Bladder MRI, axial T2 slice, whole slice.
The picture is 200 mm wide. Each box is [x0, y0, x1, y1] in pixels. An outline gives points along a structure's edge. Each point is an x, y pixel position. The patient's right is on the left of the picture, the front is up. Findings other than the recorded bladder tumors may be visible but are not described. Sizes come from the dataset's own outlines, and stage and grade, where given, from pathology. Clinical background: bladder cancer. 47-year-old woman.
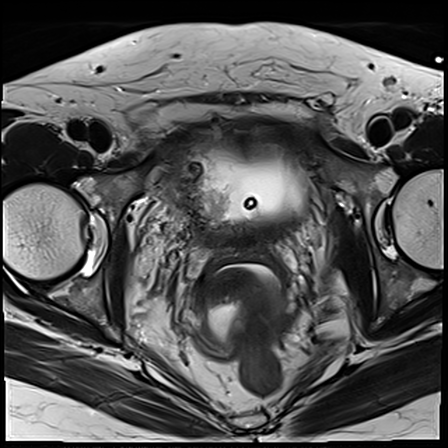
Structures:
- Bladder tumor: box [199, 174, 229, 219]
There is a bladder tumor, 21 x 15 mm on this image. Its largest section is on another slice.